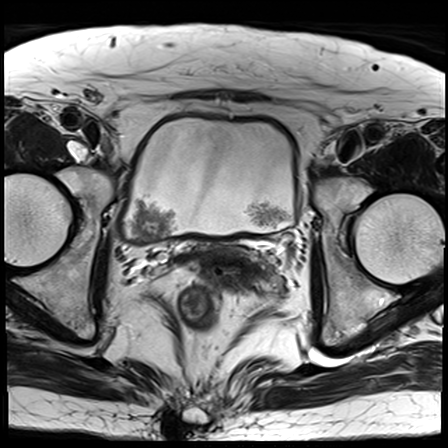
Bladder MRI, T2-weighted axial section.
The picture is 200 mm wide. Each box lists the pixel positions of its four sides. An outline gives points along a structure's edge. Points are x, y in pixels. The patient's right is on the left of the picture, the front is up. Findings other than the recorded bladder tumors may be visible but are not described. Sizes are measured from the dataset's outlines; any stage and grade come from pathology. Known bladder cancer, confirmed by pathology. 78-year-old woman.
Two tumor areas are recorded; sizes are in this plane. Area 1: 26 x 22 mm on the patient's right. Area 2: 24 x 15 mm to the patient's left of the midline.
Tumor area 1 is seen at outline (144, 193) (150, 193) (143, 200) (147, 206) (153, 200) (157, 200) (156, 203) (161, 210) (167, 212) (172, 209) (175, 212) (172, 224) (178, 226) (178, 228) (171, 234) (157, 240) (140, 241) (135, 240) (130, 235) (132, 231) (122, 223) (135, 212) (135, 199).
Tumor area 2 occupies outline (265, 198) (270, 205) (279, 205) (283, 209) (284, 206) (287, 213) (293, 213) (293, 220) (284, 220) (276, 228) (261, 228) (252, 224) (249, 221) (251, 217) (242, 210) (252, 200) (259, 200) (261, 203).
Pathology, the same for each: non-muscle-invasive, pTa, low grade.